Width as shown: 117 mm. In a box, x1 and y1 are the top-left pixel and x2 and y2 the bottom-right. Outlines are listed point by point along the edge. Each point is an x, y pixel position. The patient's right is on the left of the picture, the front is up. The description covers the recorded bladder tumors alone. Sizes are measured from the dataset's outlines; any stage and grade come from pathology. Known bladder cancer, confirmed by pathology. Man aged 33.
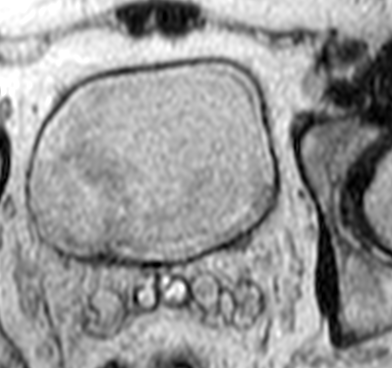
MRI of the pelvis, axial T2 slice, magnified view.
A mass is seen on the patient's left; it measures 9 x 5 mm on this slice. It is larger on other slices.
The mass is seen at box x1=255 y1=182 x2=272 y2=209.